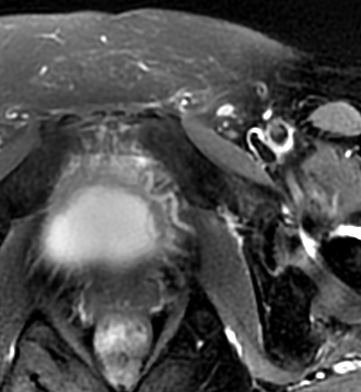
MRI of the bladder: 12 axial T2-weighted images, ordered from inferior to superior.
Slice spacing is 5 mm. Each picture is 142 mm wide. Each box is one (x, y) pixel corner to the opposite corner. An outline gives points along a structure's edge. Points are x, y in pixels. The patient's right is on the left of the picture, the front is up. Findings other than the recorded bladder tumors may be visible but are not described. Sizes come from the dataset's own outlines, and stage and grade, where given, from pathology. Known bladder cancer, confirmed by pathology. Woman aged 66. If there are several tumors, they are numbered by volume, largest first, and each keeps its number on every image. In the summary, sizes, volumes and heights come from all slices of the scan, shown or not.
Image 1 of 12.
The slice passes just below the recorded tumor.
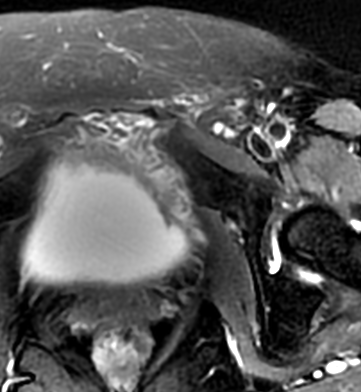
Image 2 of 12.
A mass is seen to the patient's left of the midline; it measures 31 x 13 mm on this slice. This slice lies below its largest section. Position: mass outline 129,152 138,156 143,161 147,161 167,179 177,185 174,199 174,215 163,217 160,215 160,210 154,201 152,186 145,177 143,167.
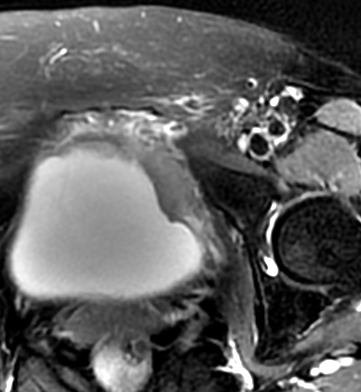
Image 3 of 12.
There is a mass mainly to the patient's left of the midline, 53 x 23 mm on this image. Position: mass outline 124,138 135,138 165,152 179,167 181,176 197,188 195,211 177,211 168,220 156,204 145,174 127,156 109,160 81,147 108,145 111,149 122,149.
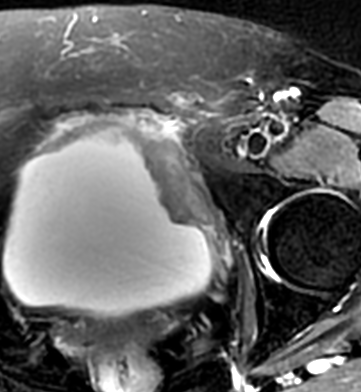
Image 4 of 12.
There is a mass to the patient's left of the midline, 44 x 25 mm on this image. Position: mass box (141, 141) to (217, 224).
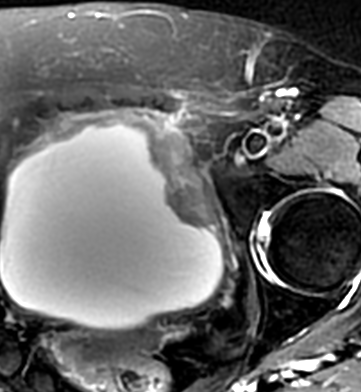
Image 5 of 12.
There is a mass to the patient's left of the midline, 52 x 25 mm on this image. Position: mass outline 142,120 190,140 190,156 204,174 220,224 183,222 161,204 168,183 152,163 149,129.
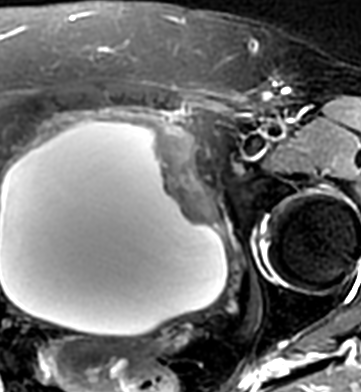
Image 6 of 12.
A mass to the patient's left of the midline measures 55 x 25 mm in this plane. Position: mass outline 143,120 152,120 199,142 192,160 204,177 215,183 213,202 224,233 211,222 181,222 177,204 160,186 156,135 142,124.
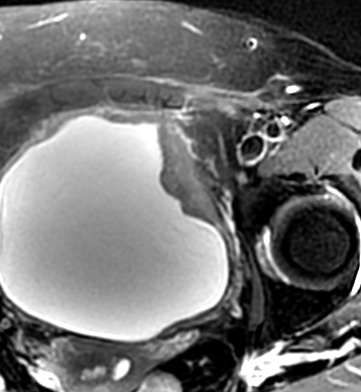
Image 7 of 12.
A mass to the patient's left of the midline measures 48 x 20 mm in this plane. Position: mass outline 161,124 174,124 188,135 188,151 224,227 206,217 177,213 177,202 158,183 156,170 165,165 156,138.
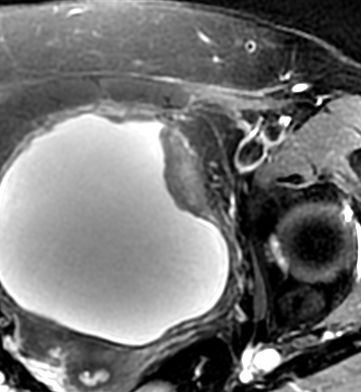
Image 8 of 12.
A mass on the patient's left measures 48 x 20 mm in this plane. Position: mass outline 156,126 170,126 179,131 190,149 202,156 202,194 219,227 199,222 174,202 163,181 165,154.
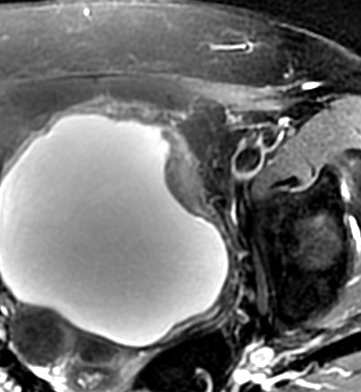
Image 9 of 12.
There is a mass to the patient's left of the midline, 46 x 17 mm on this image. Position: mass outline 158,129 176,136 197,154 199,167 195,170 195,177 199,185 199,192 219,227 213,222 204,222 192,217 172,194 172,190 165,179 165,163 168,156 168,145 165,142 165,138 158,133.
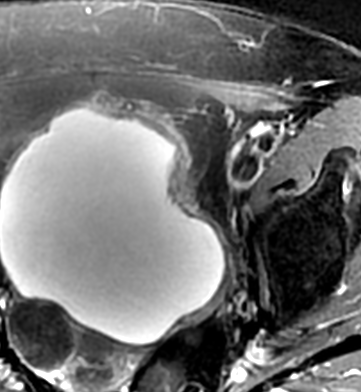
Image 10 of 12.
There is a mass mainly to the patient's left of the midline, 64 x 21 mm on this image. Position: mass outline 93,92 111,92 140,99 167,113 167,118 190,151 190,161 185,167 192,176 192,206 197,215 186,213 165,185 167,174 176,165 174,152 179,149 177,145 170,138 156,135 138,118 129,122 101,109 92,101.
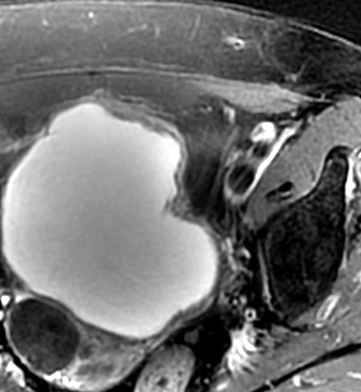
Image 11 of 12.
A mass mainly on the patient's left measures 63 x 22 mm in this plane. Position: mass outline 93,93 113,95 131,104 154,108 154,117 158,120 181,133 186,145 186,165 181,172 181,197 190,219 172,208 176,190 174,167 183,160 174,136 152,131 133,118 109,115 97,104.
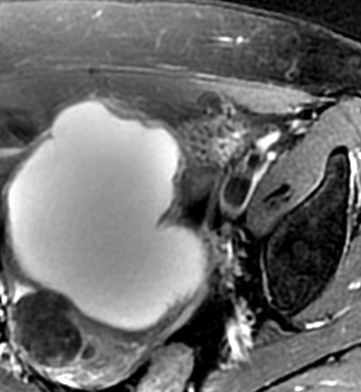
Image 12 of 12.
This image lies above the recorded tumor.
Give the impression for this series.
A single bladder tumor is recorded. The tumor: 55 x 25 x 50 mm on the patient's left, about 25 mL; largest cross-section at or near image 6. Recorded pathology: muscle-invasive, T2.